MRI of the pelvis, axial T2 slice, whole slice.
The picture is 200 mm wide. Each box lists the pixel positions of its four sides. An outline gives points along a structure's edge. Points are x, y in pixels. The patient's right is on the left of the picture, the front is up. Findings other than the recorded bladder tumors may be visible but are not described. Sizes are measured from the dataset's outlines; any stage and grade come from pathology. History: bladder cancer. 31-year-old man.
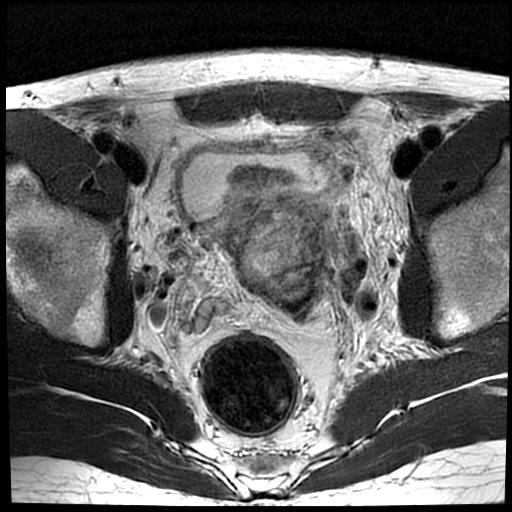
A bladder mass measures 64 x 60 mm in this plane.
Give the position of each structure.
The bladder mass is seen at box left=195, top=164, right=342, bottom=318.
Pathology: muscle-invasive bladder cancer, pT4, high grade.